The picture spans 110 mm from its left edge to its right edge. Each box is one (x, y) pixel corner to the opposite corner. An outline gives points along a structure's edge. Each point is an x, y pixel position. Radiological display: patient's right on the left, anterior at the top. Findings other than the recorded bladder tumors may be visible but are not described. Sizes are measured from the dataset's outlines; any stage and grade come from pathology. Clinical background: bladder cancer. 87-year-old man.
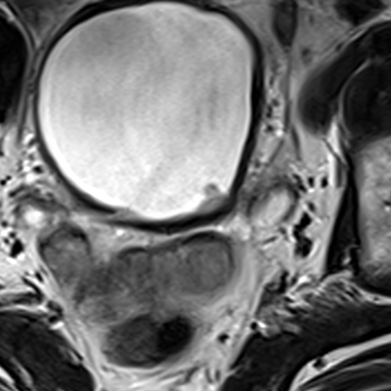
Bladder MRI, T2-weighted axial section.
There is a mass, 12 x 9 mm on this image.
[{"name": "mass", "at": "box (192, 185) to (226, 213)"}]
Pathology: non-muscle-invasive bladder cancer, pT1, high grade.